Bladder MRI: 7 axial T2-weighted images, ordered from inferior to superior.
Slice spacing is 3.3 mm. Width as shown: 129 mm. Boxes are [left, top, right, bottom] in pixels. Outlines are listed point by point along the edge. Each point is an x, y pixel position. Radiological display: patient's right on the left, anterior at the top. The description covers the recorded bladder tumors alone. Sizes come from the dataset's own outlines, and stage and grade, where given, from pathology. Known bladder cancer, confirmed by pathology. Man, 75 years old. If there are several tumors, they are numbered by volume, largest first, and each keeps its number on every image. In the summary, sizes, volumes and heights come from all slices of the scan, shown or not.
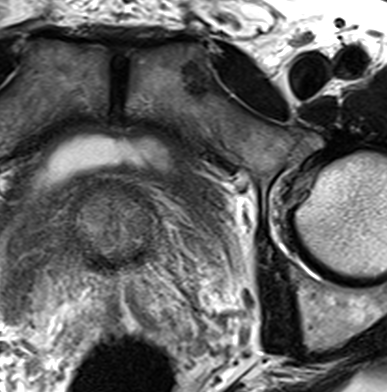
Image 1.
This image lies below the recorded tumor.
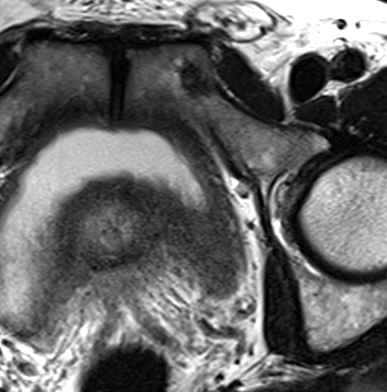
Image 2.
There is a mass to the patient's left of the midline, 2.4 x 1.0 cm on this image. Its largest section is on another slice. Position: mass box [180, 208, 229, 263].
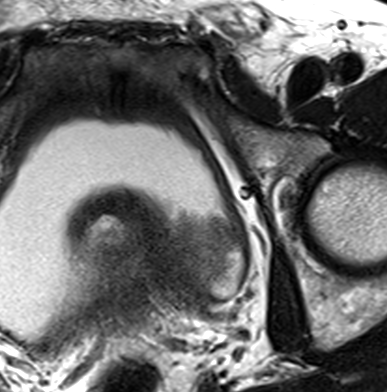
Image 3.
A mass is seen to the patient's left of the midline; it measures 3.3 x 2.3 cm on this slice. Position: mass box [168, 204, 246, 289].
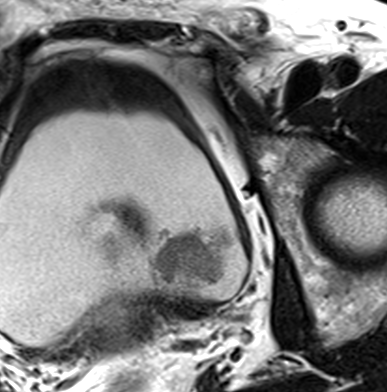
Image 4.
There is a mass on the patient's left, 3.0 x 2.7 cm on this image. Position: mass box [152, 224, 235, 298].
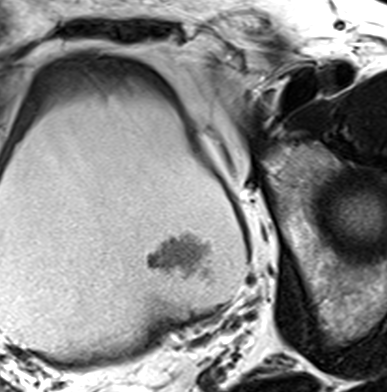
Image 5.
A mass on the patient's left measures 2.5 x 1.8 cm in this plane. Position: mass box [146, 230, 214, 281].
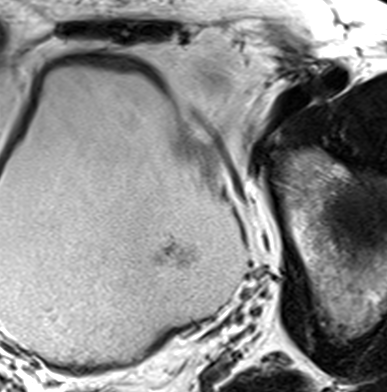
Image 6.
A mass on the patient's left measures 1.7 x 1.3 cm in this plane. Its largest section is on another slice. Position: mass box [153, 234, 203, 270].
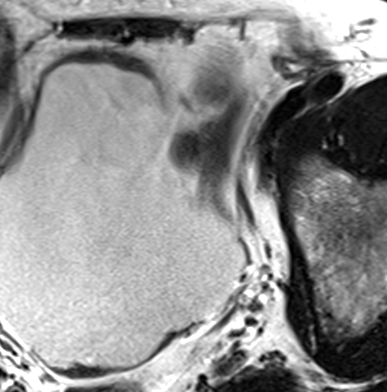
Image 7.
The slice passes just above the recorded tumor.
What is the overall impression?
There is one recorded bladder tumor. The tumor: 3.3 x 2.3 x 1.6 cm to the patient's left of the midline, about 5 mL; largest cross-section at or near image 3. Pathology result: pTa, non-invasive papillary carcinoma; low grade.